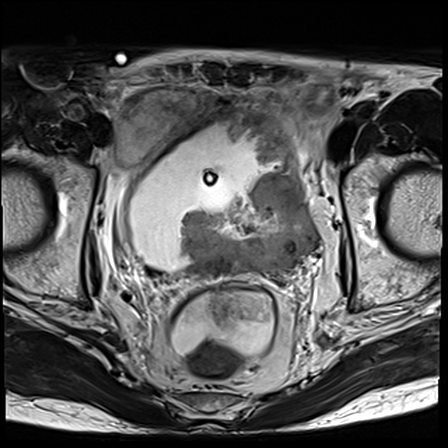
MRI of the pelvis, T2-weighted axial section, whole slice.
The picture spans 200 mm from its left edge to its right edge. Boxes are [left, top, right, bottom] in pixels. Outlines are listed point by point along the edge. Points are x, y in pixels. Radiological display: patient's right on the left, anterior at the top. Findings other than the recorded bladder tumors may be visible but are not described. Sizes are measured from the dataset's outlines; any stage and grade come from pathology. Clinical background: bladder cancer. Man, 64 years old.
A tumor is seen; it measures 90 x 69 mm on this slice.
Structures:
- Tumor: box [178, 97, 322, 287]
Pathology recorded a high-grade, muscle-invasive tumor (pT4).